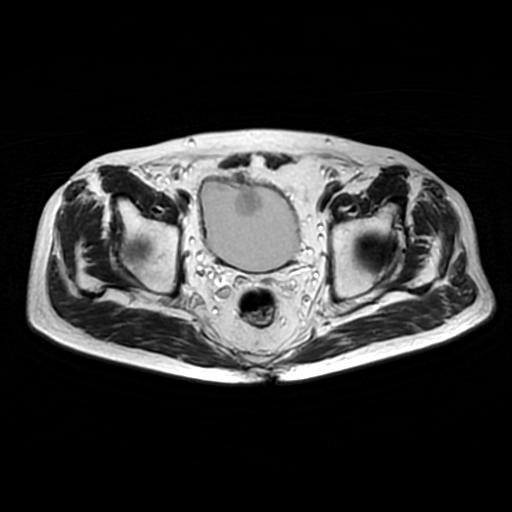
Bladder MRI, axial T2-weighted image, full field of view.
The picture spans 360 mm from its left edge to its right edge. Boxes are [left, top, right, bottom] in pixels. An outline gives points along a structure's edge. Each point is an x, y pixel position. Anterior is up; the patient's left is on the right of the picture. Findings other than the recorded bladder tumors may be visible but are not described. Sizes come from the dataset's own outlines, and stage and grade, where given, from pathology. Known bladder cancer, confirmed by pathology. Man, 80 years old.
Tumor area 1 occupies box [235, 184, 261, 217].
Tumor area 2 lies at box [216, 181, 228, 190].
Two tumor areas are recorded; sizes are in this plane. Area 1: 25 x 19 mm. Area 2: 11 x 7 mm to the patient's right of the midline.
Each is recorded as non-muscle-invasive (pT1), high grade.